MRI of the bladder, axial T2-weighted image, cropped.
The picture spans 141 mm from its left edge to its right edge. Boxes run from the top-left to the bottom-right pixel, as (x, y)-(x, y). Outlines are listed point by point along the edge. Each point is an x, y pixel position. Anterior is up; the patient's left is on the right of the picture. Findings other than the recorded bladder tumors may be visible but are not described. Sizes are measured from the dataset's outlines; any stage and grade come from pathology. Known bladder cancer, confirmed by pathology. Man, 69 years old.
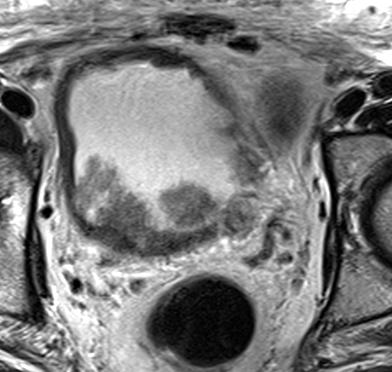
[{"name": "tumor area 1", "at": "outline (92, 151) (108, 162) (111, 156) (127, 191) (149, 198) (149, 208) (165, 224) (167, 214) (158, 200) (158, 189) (177, 186) (181, 179) (205, 188) (220, 207) (200, 226) (172, 226) (160, 236) (139, 236) (111, 224) (99, 226) (75, 201) (77, 175)"}, {"name": "tumor area 2", "at": "outline (241, 142) (252, 156) (257, 168) (257, 177) (250, 186) (240, 186) (236, 182) (231, 182) (226, 172) (224, 162) (226, 151) (234, 144)"}, {"name": "tumor area 3", "at": "box (224, 121)-(235, 141)"}]
There are three recorded tumor areas on this image, sized in this plane. Area 1: 54 x 28 mm, largest section on another slice. Area 2: 17 x 12 mm to the patient's left of the midline. Area 3: 8 x 4 mm on the patient's left.